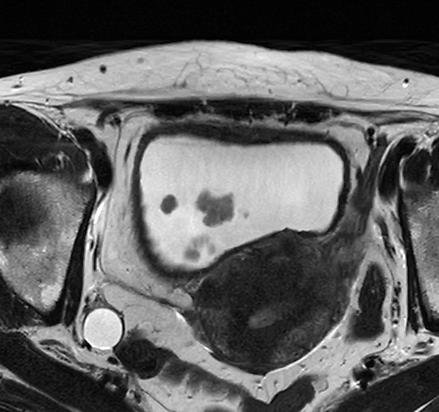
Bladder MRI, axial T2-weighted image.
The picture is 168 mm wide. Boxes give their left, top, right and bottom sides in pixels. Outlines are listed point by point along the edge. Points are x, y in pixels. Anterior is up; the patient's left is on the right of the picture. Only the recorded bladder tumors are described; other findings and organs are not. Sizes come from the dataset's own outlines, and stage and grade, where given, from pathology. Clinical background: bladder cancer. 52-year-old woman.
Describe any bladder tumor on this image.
There are three recorded tumor areas on this image, sized in this plane. Area 1: 18 x 17 mm, largest section on another slice. Area 2: 14 x 9 mm. Area 3: 8 x 6 mm to the patient's right of the midline.
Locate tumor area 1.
Box left=194, top=189, right=235, bottom=227.
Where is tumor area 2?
Box left=181, top=236, right=215, bottom=261.
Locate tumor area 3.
Box left=160, top=193, right=177, bottom=212.